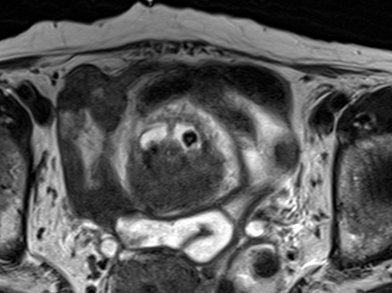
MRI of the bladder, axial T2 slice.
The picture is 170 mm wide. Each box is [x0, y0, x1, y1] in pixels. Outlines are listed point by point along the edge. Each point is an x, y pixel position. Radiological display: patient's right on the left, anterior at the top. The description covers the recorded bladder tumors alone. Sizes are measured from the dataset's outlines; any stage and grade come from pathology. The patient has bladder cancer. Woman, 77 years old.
A mass measures 4.9 x 4.5 cm in this plane.
The mass is seen at outline 197,125 215,130 229,186 192,209 166,215 144,212 130,202 121,172 131,136 137,134 144,149 170,131 189,147 205,137.
Recorded pathology: muscle-invasive, T4.